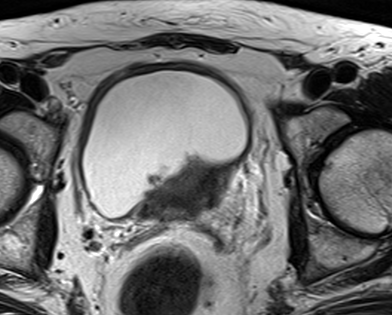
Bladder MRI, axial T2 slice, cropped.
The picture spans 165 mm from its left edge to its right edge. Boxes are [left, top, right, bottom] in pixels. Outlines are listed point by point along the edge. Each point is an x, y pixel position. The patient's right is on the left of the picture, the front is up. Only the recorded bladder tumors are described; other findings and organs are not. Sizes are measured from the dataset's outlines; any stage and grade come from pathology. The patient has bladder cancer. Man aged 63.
A bladder mass is seen; it measures 5.0 x 2.8 cm on this slice.
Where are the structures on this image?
The bladder mass lies at outline 184,152 196,153 202,160 217,162 214,172 238,168 220,205 206,206 196,217 178,217 169,221 131,217 143,192 155,186 147,180 147,172 155,175 165,163 172,174 181,166 183,162 178,159.
Pathology recorded a high-grade, muscle-invasive tumor (pT2).